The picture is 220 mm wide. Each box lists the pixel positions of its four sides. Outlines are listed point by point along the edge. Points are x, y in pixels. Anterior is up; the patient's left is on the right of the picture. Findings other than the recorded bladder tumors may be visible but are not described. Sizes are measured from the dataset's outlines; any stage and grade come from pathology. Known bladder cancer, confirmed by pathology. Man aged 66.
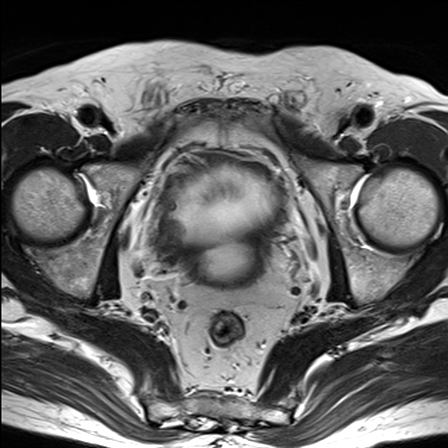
MRI of the bladder, T2-weighted oblique axial section, whole slice.
The bladder mass is seen at box left=158, top=217, right=185, bottom=244.
A bladder mass to the patient's right of the midline measures 15 x 14 mm in this plane. It is larger on other slices.